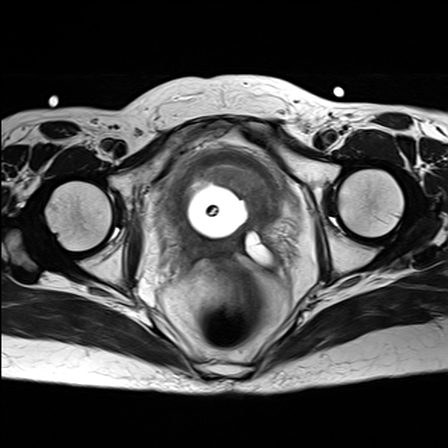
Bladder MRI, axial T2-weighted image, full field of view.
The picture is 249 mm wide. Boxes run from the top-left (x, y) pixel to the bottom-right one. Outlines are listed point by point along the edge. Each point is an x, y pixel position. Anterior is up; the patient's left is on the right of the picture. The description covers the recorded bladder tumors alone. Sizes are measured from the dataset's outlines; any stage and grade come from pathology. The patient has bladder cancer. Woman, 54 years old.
[{"name": "mass", "at": "box (169, 153) to (283, 255)"}]
A mass is seen; it measures 65 x 57 mm on this slice.
Pathology: muscle-invasive bladder cancer, pT4, high grade.